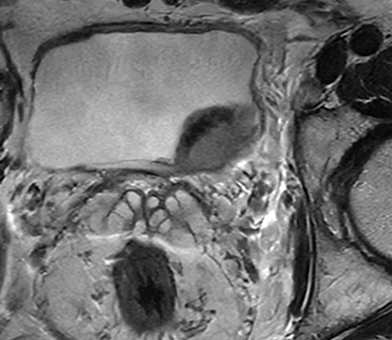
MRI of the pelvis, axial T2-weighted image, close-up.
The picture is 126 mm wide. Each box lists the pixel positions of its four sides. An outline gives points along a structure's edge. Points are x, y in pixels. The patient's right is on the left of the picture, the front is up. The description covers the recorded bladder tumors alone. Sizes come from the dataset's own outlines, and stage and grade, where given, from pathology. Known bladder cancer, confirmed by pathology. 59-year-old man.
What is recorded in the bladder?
A bladder mass on the patient's left measures 3.4 x 1.2 cm in this plane. This slice lies below its largest section.
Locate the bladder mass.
Outline (247, 103) (255, 105) (255, 135) (247, 146) (217, 170) (182, 174) (174, 169) (187, 161) (203, 139) (226, 124) (235, 111).